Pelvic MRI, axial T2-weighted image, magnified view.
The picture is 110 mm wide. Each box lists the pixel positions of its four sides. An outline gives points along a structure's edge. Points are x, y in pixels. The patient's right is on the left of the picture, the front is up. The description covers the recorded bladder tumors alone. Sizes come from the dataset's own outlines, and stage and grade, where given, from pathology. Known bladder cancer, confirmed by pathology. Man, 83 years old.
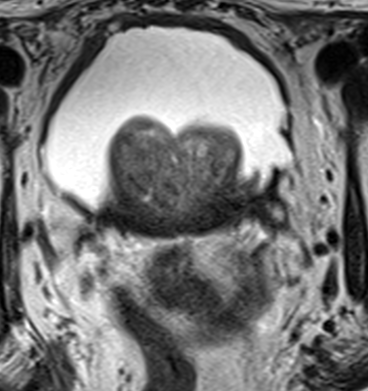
A bladder mass is seen to the patient's left of the midline; it measures 13 x 5 mm on this slice. This slice lies below its largest section.
The bladder mass lies at box left=230, top=168, right=261, bottom=198.